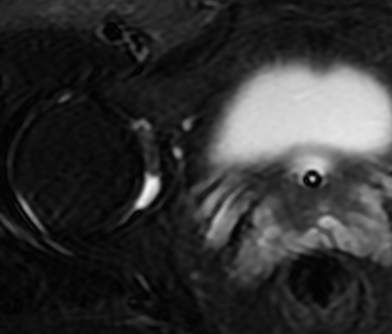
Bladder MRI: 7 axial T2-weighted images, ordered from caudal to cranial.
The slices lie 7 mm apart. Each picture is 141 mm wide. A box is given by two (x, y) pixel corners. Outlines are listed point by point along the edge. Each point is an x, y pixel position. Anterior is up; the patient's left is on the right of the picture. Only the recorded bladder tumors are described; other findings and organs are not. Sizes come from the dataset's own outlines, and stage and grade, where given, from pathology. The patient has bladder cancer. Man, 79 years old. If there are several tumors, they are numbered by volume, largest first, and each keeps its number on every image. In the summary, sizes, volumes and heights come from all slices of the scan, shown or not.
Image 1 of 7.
This image lies below the recorded tumor.
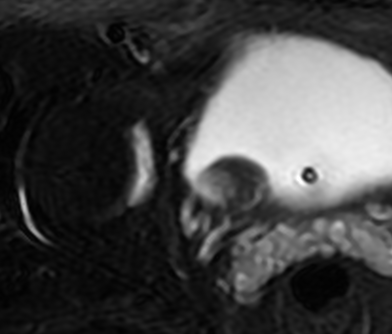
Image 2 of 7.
There is a bladder mass, 38 x 22 mm on this image. Position: bladder mass box (199, 157)-(295, 221).
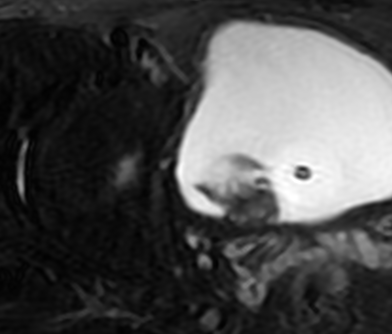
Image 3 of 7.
Three tumor areas are recorded; sizes are in this plane. Tumor (largest area) at box (197, 184)-(276, 229): 31 x 16 mm, largest section on another slice. Tumor (smaller area) at outline (234, 154) (238, 154) (257, 166) (241, 166) (232, 158): 10 x 4 mm. Tumor (smaller area) at box (252, 180)-(267, 183): 6 x 2 mm.
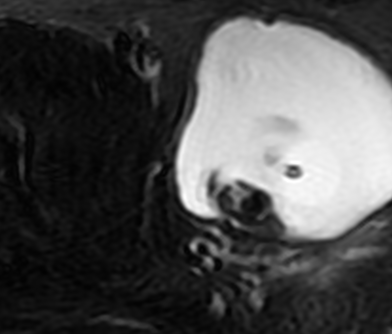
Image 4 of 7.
A bladder mass is seen; it measures 34 x 18 mm on this slice. It is larger on other slices. Position: bladder mass outline (215, 173) (213, 194) (217, 196) (226, 185) (236, 211) (240, 200) (249, 194) (236, 181) (272, 194) (257, 221) (260, 222) (272, 213) (283, 224) (281, 236) (257, 238) (240, 230) (243, 224) (230, 221) (219, 200) (209, 196) (207, 183).
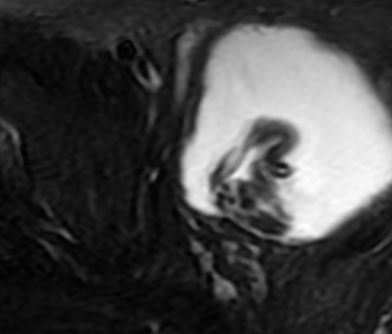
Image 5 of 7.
There is a bladder mass, 44 x 35 mm on this image. Position: bladder mass box (205, 118)-(297, 238).
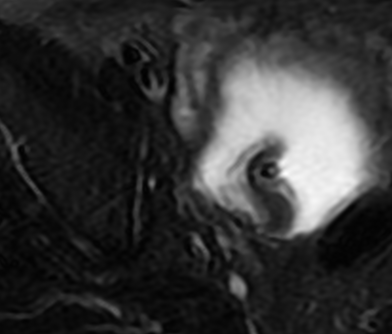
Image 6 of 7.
There are two recorded tumor areas on this image, sized in this plane. Tumor (larger area) at box (237, 139)-(297, 236): 36 x 20 mm. Tumor (smaller area) at outline (245, 150) (243, 160) (230, 169) (232, 164): 9 x 3 mm.
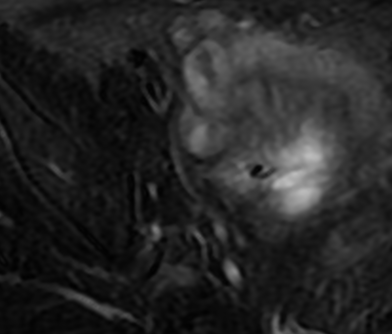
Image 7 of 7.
This image lies above the recorded tumor.
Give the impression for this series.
There is one recorded bladder tumor. The tumor: 44 x 35 x 35 mm, about 15 mL; largest cross-section at or near image 5. Recorded pathology: muscle-invasive, T2.